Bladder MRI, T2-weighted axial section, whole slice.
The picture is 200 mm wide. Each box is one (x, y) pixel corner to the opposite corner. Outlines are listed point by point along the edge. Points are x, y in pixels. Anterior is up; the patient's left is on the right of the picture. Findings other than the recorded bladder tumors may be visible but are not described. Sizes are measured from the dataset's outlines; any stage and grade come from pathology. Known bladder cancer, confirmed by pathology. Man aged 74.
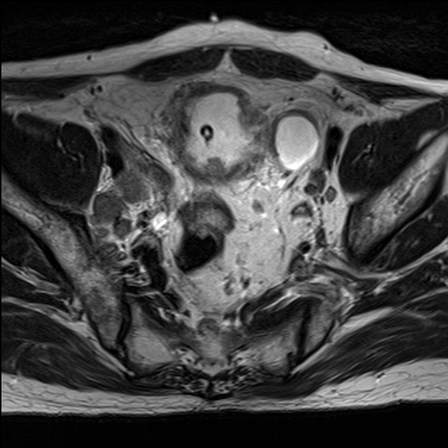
Findings: A tumor measures 1.4 x 0.9 cm in this plane. Its largest section is on another slice.
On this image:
- Tumor: outline 210,157 214,157 224,167 226,171 220,177 212,177 196,170 198,165 202,165